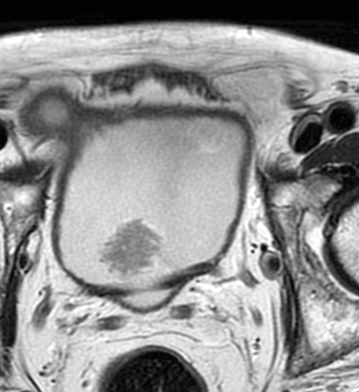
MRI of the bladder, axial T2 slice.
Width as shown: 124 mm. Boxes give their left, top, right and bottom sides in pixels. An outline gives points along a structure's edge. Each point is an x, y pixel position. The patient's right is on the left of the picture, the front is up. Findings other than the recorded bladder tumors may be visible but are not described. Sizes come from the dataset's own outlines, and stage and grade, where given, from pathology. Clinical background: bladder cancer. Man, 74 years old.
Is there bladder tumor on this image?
A bladder mass measures 2.4 x 2.0 cm in this plane.
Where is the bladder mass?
Outline (132, 217) (140, 218) (156, 232) (162, 239) (162, 246) (152, 261) (151, 271) (127, 277) (114, 276) (101, 266) (97, 247) (118, 221).
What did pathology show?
Pathology: non-muscle-invasive bladder cancer, pT1, high grade.